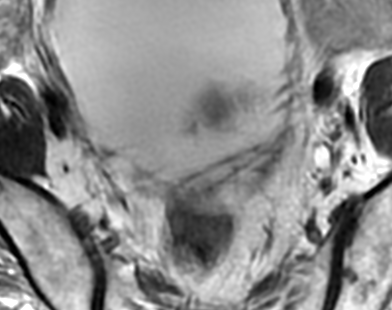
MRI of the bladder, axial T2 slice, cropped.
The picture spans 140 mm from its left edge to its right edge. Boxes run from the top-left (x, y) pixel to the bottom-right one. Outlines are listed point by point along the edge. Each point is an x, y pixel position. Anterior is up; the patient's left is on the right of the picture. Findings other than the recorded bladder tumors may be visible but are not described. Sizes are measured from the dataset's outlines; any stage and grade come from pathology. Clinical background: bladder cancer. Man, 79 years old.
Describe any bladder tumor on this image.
A tumor is seen; it measures 30 x 22 mm on this slice. Its largest section is on another slice.
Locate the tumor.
Box (183, 80) to (256, 136).